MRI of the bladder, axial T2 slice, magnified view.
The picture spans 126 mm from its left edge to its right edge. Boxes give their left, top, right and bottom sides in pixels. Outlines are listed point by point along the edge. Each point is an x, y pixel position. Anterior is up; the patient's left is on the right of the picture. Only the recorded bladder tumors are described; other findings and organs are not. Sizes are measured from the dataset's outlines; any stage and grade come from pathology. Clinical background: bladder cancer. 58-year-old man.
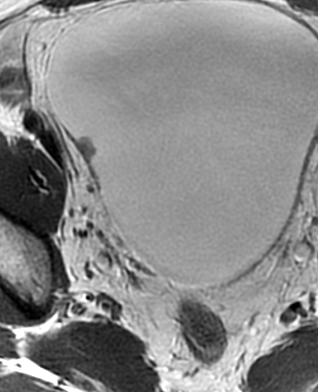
There is a mass to the patient's right of the midline, 1.1 x 0.7 cm on this image. Its largest section is on another slice.
The mass is seen at box left=76, top=137, right=96, bottom=160.